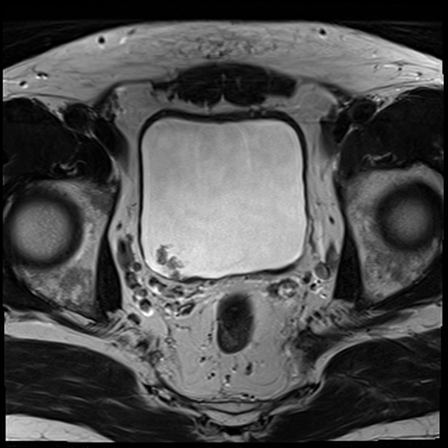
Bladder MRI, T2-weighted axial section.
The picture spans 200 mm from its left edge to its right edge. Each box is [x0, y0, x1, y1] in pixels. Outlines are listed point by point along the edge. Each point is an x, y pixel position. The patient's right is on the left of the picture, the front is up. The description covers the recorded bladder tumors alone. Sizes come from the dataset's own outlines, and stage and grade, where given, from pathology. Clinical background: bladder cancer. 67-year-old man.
Findings: A bladder tumor to the patient's right of the midline measures 1.8 x 1.1 cm in this plane.
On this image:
- Bladder tumor: outline 160,244 172,245 165,251 170,259 174,254 181,261 182,269 178,273 181,275 179,276 181,277 168,279 168,270 165,269 165,266 157,263 157,249
Pathology: non-muscle-invasive bladder cancer, pTa, low grade.